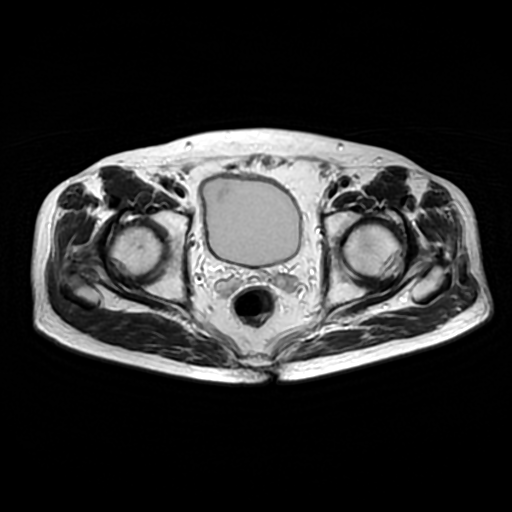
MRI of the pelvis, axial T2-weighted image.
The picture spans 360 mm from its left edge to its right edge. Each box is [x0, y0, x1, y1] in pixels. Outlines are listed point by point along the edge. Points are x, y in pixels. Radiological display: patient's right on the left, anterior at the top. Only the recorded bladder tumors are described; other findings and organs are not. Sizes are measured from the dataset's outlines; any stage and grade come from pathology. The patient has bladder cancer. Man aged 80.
There are two recorded tumor areas on this image, sized in this plane. Area 1: 13 x 6 mm to the patient's right of the midline, largest section on another slice. Area 2: 14 x 7 mm on the patient's right. The recorded areas partly overlap.
Tumor area 1 occupies outline 223,187 228,187 229,190 223,195 223,202 220,203 216,200 216,198 221,192.
Tumor area 2 occupies box [216, 183, 227, 199].
Pathology, the same for each: non-muscle-invasive, pT1, high grade.